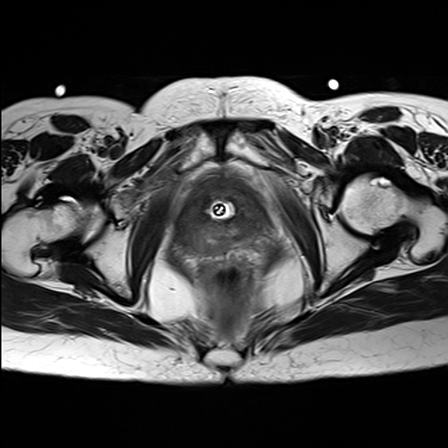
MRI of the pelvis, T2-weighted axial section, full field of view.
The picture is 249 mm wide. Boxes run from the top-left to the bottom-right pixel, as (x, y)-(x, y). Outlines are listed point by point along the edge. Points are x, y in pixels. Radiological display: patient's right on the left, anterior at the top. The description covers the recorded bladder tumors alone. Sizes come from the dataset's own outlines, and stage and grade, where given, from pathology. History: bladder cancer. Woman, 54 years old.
A tumor is seen; it measures 53 x 42 mm on this slice.
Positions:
- Tumor: outline (202, 182) (233, 182) (245, 191) (263, 212) (262, 228) (247, 240) (230, 244) (219, 255) (179, 251) (175, 234) (185, 193)
Recorded pathology: muscle-invasive, T4.